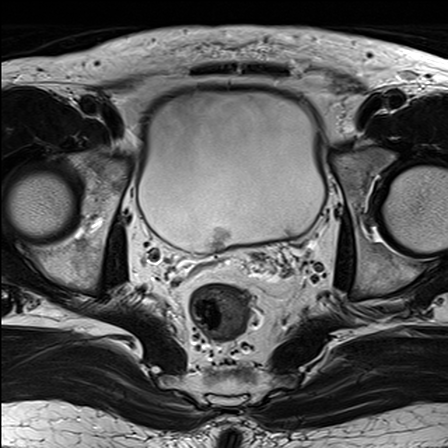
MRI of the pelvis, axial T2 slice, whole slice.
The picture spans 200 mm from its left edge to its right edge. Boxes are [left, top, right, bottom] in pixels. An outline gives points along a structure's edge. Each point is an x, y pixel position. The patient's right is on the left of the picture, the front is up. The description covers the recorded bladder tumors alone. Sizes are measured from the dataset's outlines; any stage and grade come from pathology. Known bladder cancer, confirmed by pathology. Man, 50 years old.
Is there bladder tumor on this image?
There is a bladder mass, 1.3 x 0.9 cm on this image. It is larger on other slices.
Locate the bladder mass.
Box [206, 225, 230, 251].